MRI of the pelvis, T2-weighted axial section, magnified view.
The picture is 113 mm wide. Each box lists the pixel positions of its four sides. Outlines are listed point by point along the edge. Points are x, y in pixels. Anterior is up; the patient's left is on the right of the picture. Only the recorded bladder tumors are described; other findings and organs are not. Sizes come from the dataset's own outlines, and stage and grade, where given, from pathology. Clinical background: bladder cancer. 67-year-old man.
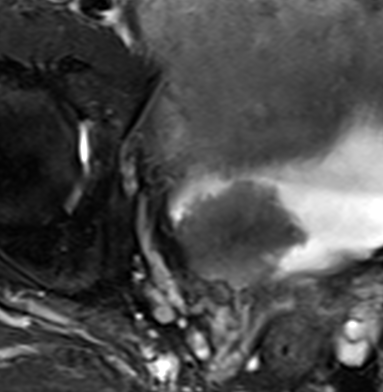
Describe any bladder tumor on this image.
A tumor is seen to the patient's right of the midline; it measures 39 x 33 mm on this slice.
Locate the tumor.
Outline (234, 181) (270, 183) (293, 222) (303, 227) (305, 239) (290, 247) (254, 282) (229, 287) (189, 270) (178, 247) (178, 219) (199, 194) (214, 194).
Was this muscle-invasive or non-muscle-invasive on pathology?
Pathology result: pTa, non-invasive papillary carcinoma; low grade.